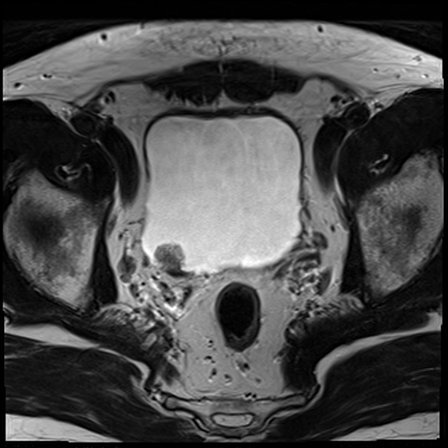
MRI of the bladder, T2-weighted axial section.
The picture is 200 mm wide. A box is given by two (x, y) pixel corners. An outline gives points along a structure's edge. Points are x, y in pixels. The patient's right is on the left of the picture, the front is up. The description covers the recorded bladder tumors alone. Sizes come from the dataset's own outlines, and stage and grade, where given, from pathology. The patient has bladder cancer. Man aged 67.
The bladder mass lies at box (153, 242)-(184, 272).
A bladder mass is seen to the patient's right of the midline; it measures 17 x 15 mm on this slice.
On pathology this was non-muscle-invasive (Ta, non-invasive papillary carcinoma) and low grade.